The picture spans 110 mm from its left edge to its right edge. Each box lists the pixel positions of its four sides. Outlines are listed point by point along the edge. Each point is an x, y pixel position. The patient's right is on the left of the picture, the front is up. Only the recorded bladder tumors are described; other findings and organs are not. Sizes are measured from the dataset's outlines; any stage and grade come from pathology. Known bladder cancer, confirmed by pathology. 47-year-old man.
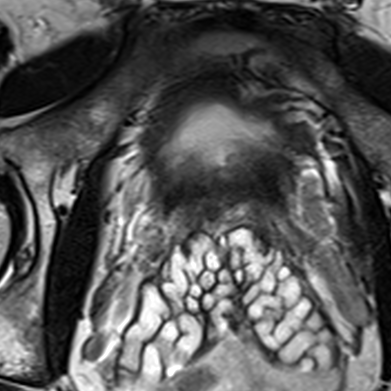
MRI of the pelvis, oblique axial T2-weighted image, cropped.
A bladder mass is seen; it measures 3 x 2 mm on this slice. This slice lies below its largest section.
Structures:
- Bladder mass: box left=225, top=154, right=233, bottom=162